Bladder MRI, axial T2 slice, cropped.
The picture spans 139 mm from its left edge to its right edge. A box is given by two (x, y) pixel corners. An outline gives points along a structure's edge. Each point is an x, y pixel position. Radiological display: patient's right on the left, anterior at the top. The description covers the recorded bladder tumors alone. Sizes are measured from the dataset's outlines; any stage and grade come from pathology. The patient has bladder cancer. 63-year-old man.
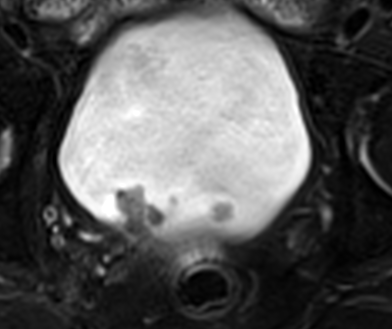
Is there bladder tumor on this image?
There are two recorded tumor areas on this image, sized in this plane. Area 1: 20 x 18 mm to the patient's right of the midline. Area 2: 11 x 10 mm.
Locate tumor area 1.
Outline (125, 186) (139, 186) (162, 213) (162, 219) (146, 229) (122, 229) (119, 226) (125, 216) (115, 206) (115, 193).
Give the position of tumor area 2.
Box (208, 198)-(234, 224).
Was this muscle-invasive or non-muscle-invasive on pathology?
Each is recorded as non-muscle-invasive (pT1), high grade.